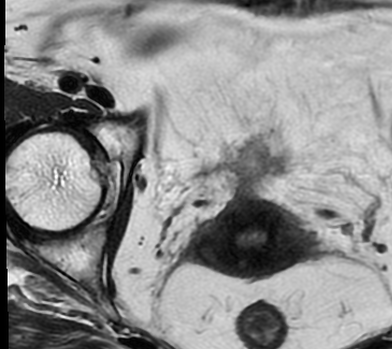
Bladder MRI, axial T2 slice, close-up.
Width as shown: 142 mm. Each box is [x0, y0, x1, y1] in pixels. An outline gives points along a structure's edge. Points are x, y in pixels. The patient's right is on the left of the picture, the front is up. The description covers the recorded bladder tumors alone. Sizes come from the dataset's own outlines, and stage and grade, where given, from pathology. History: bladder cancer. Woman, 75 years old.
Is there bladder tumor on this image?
A tumor measures 27 x 22 mm in this plane. It is larger on other slices.
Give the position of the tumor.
Outline 246,130 267,135 275,154 285,146 292,160 290,170 286,173 268,174 263,177 263,182 254,188 241,187 224,173 219,169 220,160 231,148 241,144.